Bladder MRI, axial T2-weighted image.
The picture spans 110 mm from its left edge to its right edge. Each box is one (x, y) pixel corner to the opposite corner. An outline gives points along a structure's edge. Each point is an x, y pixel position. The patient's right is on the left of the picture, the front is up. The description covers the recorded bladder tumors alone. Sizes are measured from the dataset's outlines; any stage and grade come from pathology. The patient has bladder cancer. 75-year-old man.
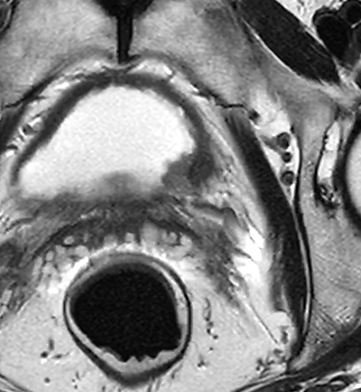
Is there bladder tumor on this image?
A mass to the patient's left of the midline measures 16 x 10 mm in this plane. This slice lies below its largest section.
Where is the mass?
Outline 189,149 200,150 198,159 193,167 193,184 181,191 166,187 159,179 164,176 167,163.